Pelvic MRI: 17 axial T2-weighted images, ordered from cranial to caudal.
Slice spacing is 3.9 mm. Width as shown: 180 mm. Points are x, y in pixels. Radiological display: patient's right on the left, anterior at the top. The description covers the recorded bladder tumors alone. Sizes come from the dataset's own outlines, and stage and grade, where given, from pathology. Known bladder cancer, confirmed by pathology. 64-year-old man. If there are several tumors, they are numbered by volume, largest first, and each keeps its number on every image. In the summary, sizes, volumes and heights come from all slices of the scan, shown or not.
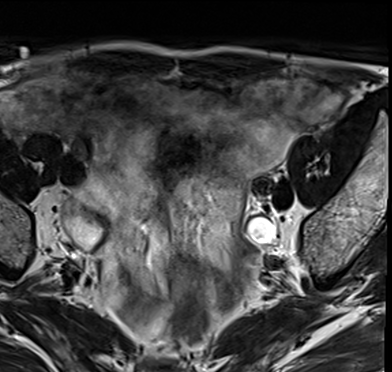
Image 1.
The slice passes just above the recorded tumor.
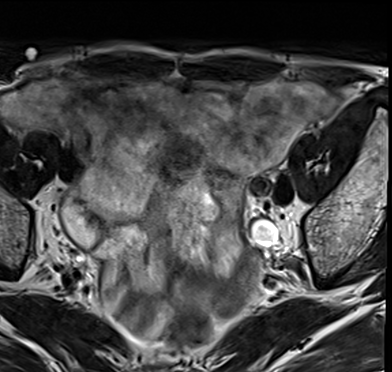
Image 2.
A bladder mass is seen on the patient's left; it measures 38 x 17 mm on this slice. Its largest section is on another slice. Position: bladder mass (228, 192).
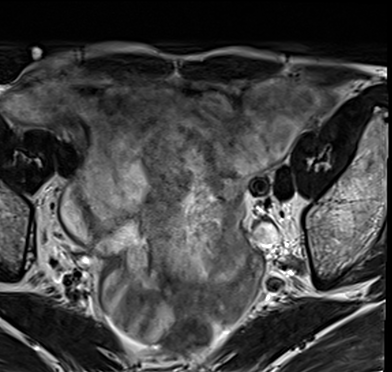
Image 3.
A bladder mass is seen on the patient's left; it measures 45 x 19 mm on this slice. It is larger on other slices. Position: bladder mass (229, 248).
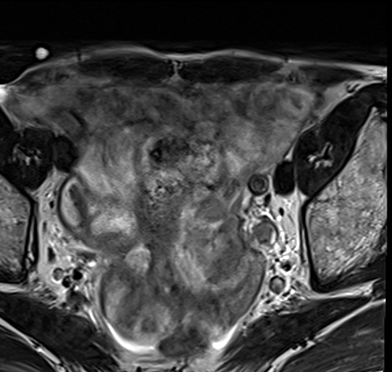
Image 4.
There are two recorded tumor areas on this image, sized in this plane. Tumor (larger area) at (213, 243): 44 x 30 mm to the patient's left of the midline, above its largest section. Tumor (smaller area) at (263, 231): 13 x 12 mm to the patient's left of the midline.
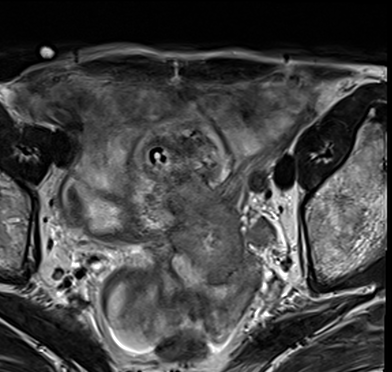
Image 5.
There is a bladder mass, 75 x 58 mm on this image. Position: bladder mass (205, 229).
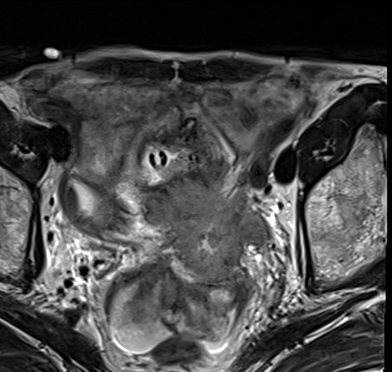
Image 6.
There is a bladder mass, 82 x 52 mm on this image. Position: bladder mass (210, 218).
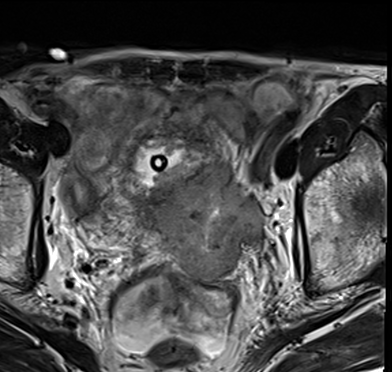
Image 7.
There is a bladder mass, 70 x 60 mm on this image. Position: bladder mass (202, 210).
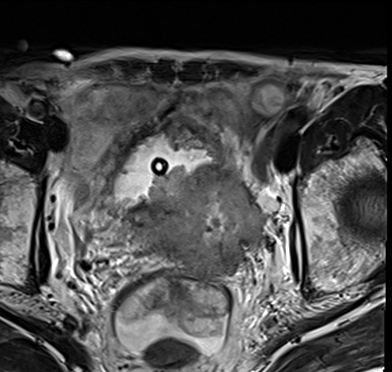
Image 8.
A bladder mass measures 82 x 72 mm in this plane. Position: bladder mass (205, 222).
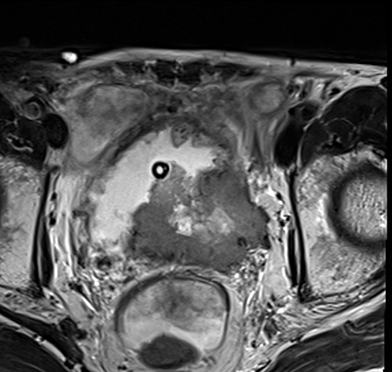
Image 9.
A bladder mass measures 79 x 71 mm in this plane. Position: bladder mass (207, 220).
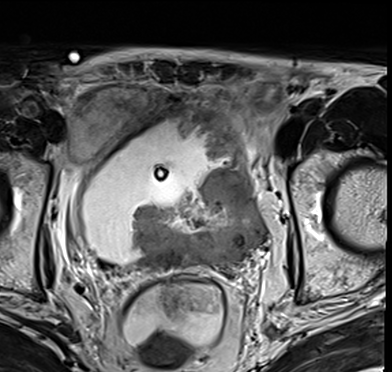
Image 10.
A bladder mass is seen; it measures 90 x 69 mm on this slice. Position: bladder mass (218, 224).
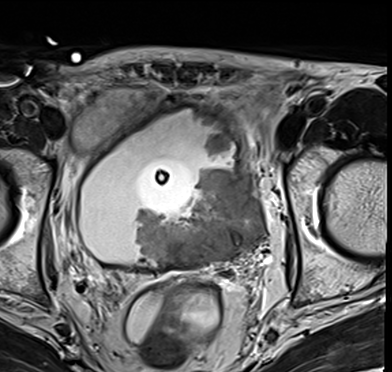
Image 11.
There is a bladder mass mainly on the patient's left, 83 x 61 mm on this image. Position: bladder mass (226, 224).
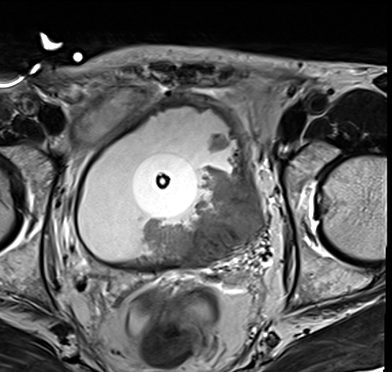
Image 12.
There is a bladder mass mainly on the patient's left, 78 x 51 mm on this image. Position: bladder mass (229, 217).
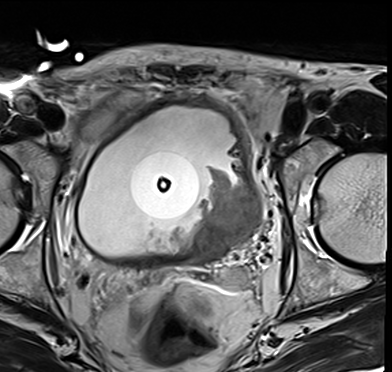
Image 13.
There is a bladder mass mainly on the patient's left, 60 x 40 mm on this image. It is larger on other slices. Position: bladder mass (231, 213).
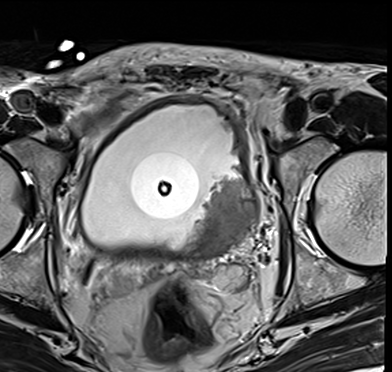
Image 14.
There is a bladder mass to the patient's left of the midline, 48 x 33 mm on this image. This slice lies below its largest section. Position: bladder mass (229, 216).
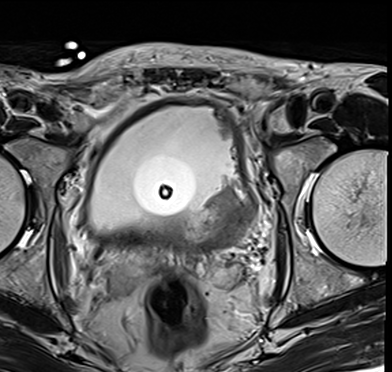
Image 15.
A bladder mass to the patient's left of the midline measures 41 x 29 mm in this plane. Its largest section is on another slice. Position: bladder mass (221, 221).
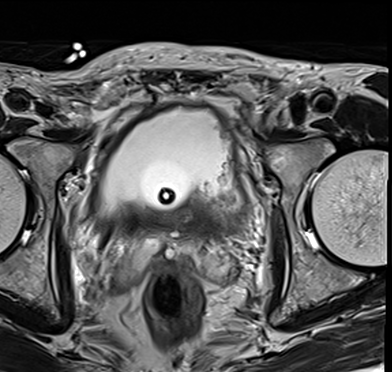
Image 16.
A bladder mass is seen to the patient's left of the midline; it measures 40 x 26 mm on this slice. This slice lies below its largest section. Position: bladder mass (218, 198).
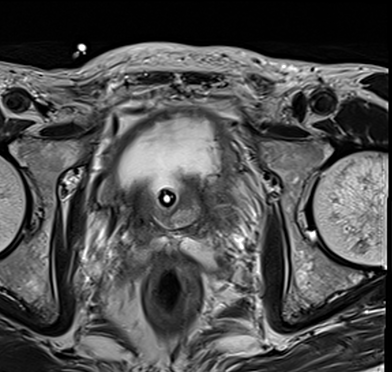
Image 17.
This image lies below the recorded tumor.
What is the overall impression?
There is one recorded bladder tumor. The tumor: 90 x 69 x 58 mm, about 107 mL; largest cross-section at or near image 10. Recorded pathology: muscle-invasive, T4.